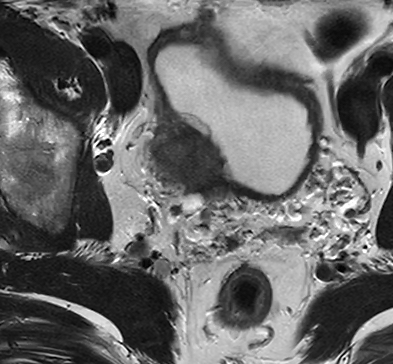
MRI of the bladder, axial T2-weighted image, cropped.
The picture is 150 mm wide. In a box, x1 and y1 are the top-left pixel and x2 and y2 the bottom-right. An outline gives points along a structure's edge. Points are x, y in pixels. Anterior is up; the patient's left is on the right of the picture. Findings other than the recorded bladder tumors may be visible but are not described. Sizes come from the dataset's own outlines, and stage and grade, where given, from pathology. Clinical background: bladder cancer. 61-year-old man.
There is a bladder mass to the patient's right of the midline, 43 x 27 mm on this image.
[{"name": "bladder mass", "at": "outline 159,101 175,111 191,113 209,125 210,133 231,174 233,186 217,185 194,191 166,180 156,171 148,148 154,130 154,110"}]
On pathology this was muscle-invasive (T3, invading perivesical tissue) and high grade.